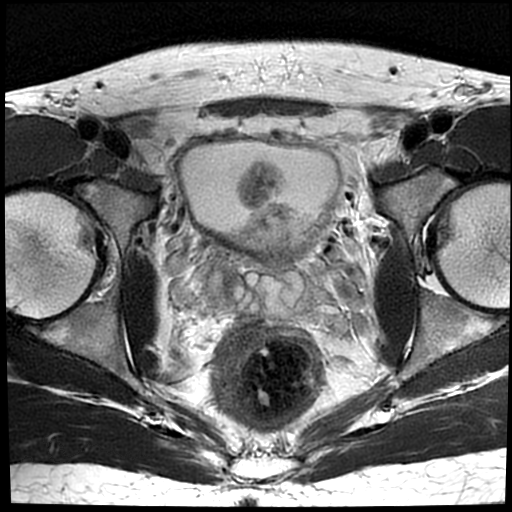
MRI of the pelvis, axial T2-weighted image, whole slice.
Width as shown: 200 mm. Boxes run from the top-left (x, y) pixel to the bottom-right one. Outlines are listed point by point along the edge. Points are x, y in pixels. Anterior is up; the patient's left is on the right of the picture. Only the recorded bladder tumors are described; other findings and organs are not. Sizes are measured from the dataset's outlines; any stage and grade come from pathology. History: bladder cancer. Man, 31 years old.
There is a bladder mass, 39 x 31 mm on this image. It is larger on other slices.
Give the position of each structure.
The bladder mass lies at box (232, 160) to (310, 255).